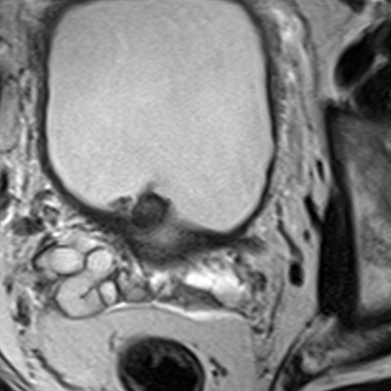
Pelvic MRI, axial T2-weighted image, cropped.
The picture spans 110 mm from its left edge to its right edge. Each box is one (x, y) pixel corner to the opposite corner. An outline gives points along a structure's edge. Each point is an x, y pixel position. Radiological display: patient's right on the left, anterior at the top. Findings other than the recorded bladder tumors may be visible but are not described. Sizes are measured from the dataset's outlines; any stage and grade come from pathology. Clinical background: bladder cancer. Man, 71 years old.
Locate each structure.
Mass: outline 145,192 168,199 179,212 165,217 159,226 150,230 134,230 132,221 110,203 123,197 136,199.
There is a mass, 20 x 12 mm on this image.
Recorded pathology: non-muscle-invasive, Ta.